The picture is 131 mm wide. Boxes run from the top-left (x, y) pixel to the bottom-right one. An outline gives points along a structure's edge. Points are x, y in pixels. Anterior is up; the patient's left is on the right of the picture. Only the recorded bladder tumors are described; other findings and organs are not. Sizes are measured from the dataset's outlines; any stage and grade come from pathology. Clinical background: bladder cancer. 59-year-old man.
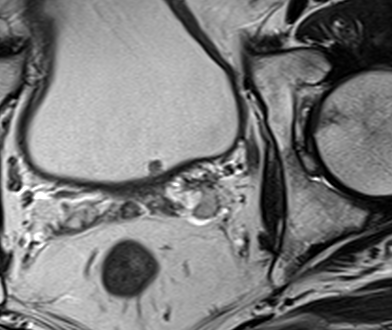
MRI of the pelvis, axial T2-weighted image, magnified view.
There is a bladder tumor, 6 x 6 mm on this image.
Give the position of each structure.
The bladder tumor is seen at box (148, 159) to (160, 175).
Pathology recorded a high-grade, non-muscle-invasive tumor (pTa).